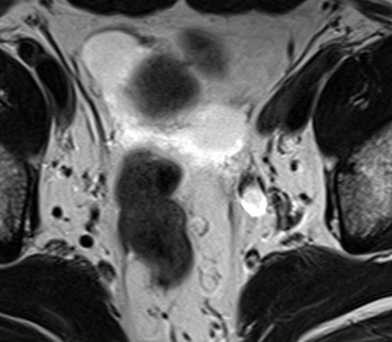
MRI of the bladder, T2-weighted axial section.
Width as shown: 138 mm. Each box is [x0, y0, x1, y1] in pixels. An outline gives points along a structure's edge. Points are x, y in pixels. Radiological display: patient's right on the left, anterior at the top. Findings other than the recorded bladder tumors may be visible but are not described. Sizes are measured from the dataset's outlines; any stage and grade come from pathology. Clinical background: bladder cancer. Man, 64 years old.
A mass to the patient's left of the midline measures 1.4 x 1.2 cm in this plane. It is larger on other slices.
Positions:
- Mass: outline 231,98 250,98 252,101 263,98 263,110 256,116 256,121 234,116 229,112